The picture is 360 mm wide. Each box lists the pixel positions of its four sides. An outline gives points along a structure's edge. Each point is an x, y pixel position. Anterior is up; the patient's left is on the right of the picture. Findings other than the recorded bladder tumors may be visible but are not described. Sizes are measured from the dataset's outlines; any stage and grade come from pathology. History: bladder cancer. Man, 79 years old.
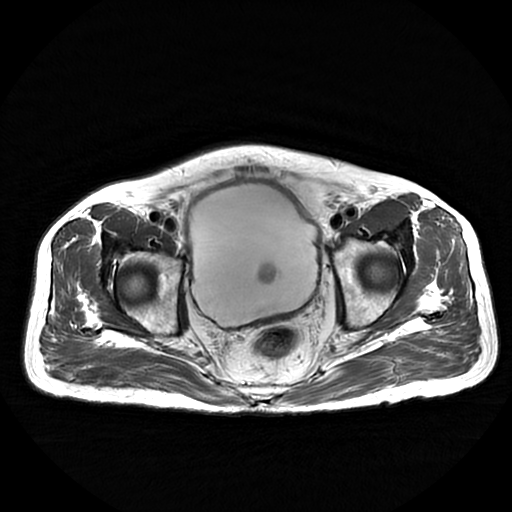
Bladder MRI, axial T2-weighted image, full field of view.
A tumor measures 2.1 x 1.6 cm in this plane. This slice lies above its largest section.
The tumor lies at outline (265, 261) (273, 262) (280, 268) (280, 273) (271, 282) (261, 282) (252, 276) (252, 270) (254, 267).